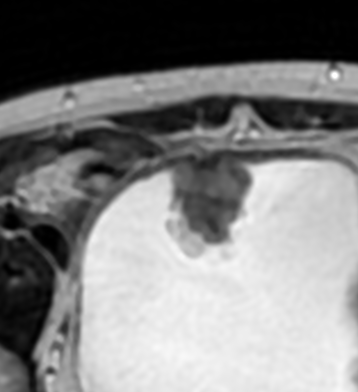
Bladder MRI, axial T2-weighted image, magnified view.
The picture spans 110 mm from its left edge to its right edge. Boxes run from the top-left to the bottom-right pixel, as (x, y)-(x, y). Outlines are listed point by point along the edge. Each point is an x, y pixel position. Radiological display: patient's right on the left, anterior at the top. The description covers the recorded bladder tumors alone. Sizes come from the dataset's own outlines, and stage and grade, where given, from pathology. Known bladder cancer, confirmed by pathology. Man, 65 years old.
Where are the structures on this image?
The bladder mass is seen at outline (220, 151) (238, 156) (251, 172) (251, 190) (240, 201) (245, 215) (226, 222) (222, 242) (206, 240) (201, 254) (188, 256) (178, 238) (167, 238) (167, 217) (174, 222) (181, 215) (178, 206) (167, 204) (172, 165) (215, 167).
A bladder mass measures 3.5 x 2.8 cm in this plane.
Pathology: muscle-invasive bladder cancer, pT2, low grade.